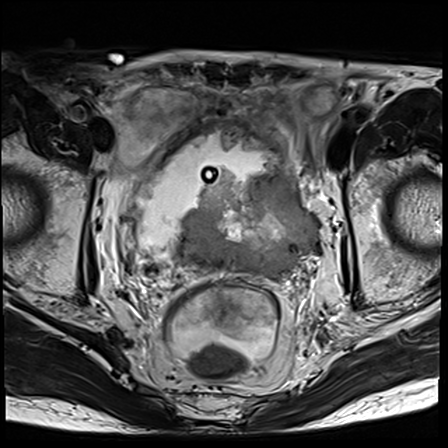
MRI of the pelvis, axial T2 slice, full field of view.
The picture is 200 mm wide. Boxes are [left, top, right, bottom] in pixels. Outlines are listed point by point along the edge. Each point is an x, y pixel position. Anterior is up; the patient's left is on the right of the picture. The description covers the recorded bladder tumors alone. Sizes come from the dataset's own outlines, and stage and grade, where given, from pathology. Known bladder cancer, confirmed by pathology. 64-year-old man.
Bladder tumor: box [168, 115, 322, 287].
A bladder tumor measures 7.9 x 7.1 cm in this plane.
Pathology: muscle-invasive bladder cancer, pT4, high grade.